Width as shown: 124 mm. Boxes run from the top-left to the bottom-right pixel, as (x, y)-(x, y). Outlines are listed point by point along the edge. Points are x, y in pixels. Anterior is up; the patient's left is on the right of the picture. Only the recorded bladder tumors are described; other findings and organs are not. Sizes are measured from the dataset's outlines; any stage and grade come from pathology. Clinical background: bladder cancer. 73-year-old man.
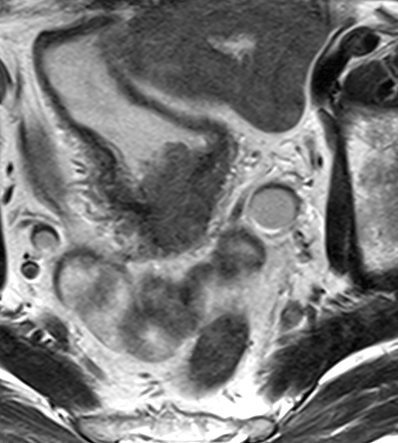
MRI of the pelvis, axial T2 slice, close-up.
The tumor lies at outline (163, 144) (209, 146) (228, 158) (204, 229) (191, 242) (176, 247) (159, 247) (150, 238) (140, 185) (140, 173).
A tumor is seen; it measures 3.6 x 2.8 cm on this slice.
On pathology this was muscle-invasive (T3, invading perivesical tissue) and high grade.